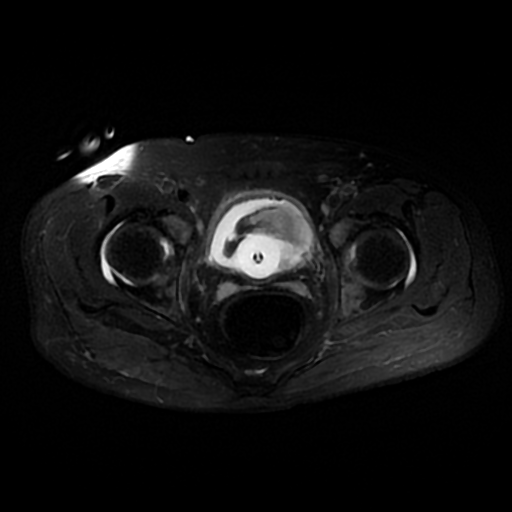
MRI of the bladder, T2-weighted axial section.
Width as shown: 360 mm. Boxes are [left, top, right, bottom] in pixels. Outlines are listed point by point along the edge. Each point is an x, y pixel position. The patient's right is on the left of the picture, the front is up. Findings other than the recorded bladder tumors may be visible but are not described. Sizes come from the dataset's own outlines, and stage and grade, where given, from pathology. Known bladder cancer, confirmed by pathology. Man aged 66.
Findings: A bladder mass to the patient's left of the midline measures 22 x 20 mm in this plane. Its largest section is on another slice.
On this image:
- Bladder mass: box [275, 241, 303, 270]